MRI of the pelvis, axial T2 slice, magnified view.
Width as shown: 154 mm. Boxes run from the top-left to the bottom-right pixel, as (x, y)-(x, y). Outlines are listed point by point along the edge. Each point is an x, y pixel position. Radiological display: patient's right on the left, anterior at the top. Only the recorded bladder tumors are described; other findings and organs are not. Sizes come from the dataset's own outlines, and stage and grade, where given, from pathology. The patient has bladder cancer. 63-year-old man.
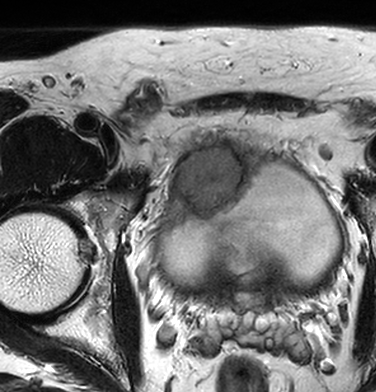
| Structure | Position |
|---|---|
| bladder mass | box (155, 135)-(277, 234) |
There is a bladder mass, 60 x 31 mm on this image.
Recorded pathology: muscle-invasive, T3.